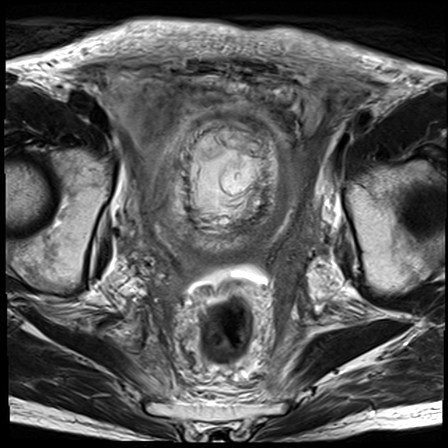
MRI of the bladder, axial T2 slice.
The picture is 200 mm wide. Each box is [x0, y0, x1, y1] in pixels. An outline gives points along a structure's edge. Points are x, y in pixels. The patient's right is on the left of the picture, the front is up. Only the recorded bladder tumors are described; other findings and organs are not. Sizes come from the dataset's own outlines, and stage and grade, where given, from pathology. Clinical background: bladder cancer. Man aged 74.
The tumor is seen at box [227, 210, 247, 224].
A tumor is seen; it measures 11 x 5 mm on this slice. Its largest section is on another slice.